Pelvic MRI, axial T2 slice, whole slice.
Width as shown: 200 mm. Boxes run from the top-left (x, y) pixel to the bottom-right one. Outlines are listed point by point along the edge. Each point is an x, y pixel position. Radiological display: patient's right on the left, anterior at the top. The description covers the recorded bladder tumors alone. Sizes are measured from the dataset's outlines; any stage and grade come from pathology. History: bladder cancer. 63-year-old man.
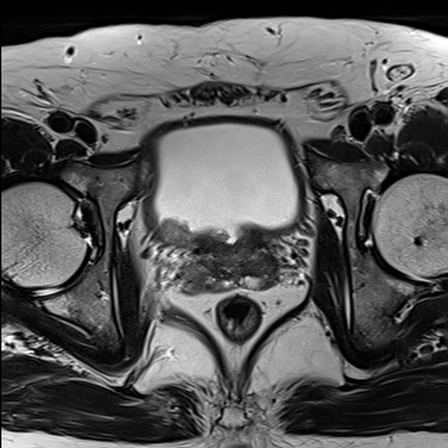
The bladder tumor lies at box (160, 217) to (191, 245).
A bladder tumor on the patient's right measures 16 x 13 mm in this plane.
Pathology: non-muscle-invasive bladder cancer, pTa, high grade.